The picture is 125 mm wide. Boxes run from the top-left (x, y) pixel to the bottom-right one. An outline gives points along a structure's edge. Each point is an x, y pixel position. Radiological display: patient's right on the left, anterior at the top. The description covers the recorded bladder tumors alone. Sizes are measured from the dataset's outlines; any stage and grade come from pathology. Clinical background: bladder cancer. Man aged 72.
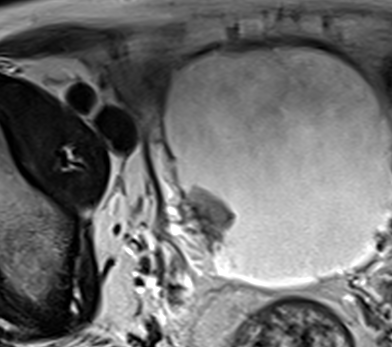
Pelvic MRI, T2-weighted axial section, magnified view.
A bladder tumor is seen to the patient's right of the midline; it measures 2.4 x 1.5 cm on this slice.
Bladder tumor: box (186, 184) to (238, 255).
Pathology result: pT1, invading subepithelial connective tissue; high grade.